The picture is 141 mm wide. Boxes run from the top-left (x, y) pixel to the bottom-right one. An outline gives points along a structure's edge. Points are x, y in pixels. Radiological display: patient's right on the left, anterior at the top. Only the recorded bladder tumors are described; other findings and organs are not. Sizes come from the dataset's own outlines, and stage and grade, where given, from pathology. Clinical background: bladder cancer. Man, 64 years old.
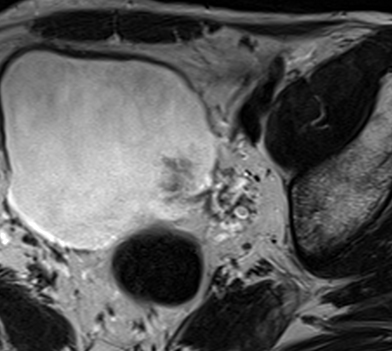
Bladder MRI, axial T2 slice, close-up.
A bladder tumor on the patient's left measures 2.8 x 2.2 cm in this plane. This slice lies above its largest section.
The bladder tumor is seen at box (151, 139) to (211, 206).